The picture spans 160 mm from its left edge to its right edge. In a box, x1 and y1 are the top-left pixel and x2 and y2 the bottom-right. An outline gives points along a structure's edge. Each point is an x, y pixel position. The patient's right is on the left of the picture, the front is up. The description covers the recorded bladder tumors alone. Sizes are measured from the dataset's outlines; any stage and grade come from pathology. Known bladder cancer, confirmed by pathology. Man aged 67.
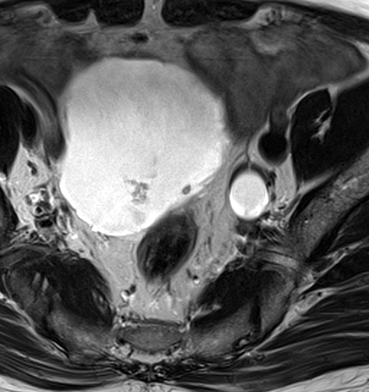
MRI of the pelvis, T2-weighted axial section, magnified view.
There is a bladder tumor, 14 x 11 mm on this image. Its largest section is on another slice.
[{"name": "bladder tumor", "at": "box x1=123 y1=179 x2=147 y2=205"}]